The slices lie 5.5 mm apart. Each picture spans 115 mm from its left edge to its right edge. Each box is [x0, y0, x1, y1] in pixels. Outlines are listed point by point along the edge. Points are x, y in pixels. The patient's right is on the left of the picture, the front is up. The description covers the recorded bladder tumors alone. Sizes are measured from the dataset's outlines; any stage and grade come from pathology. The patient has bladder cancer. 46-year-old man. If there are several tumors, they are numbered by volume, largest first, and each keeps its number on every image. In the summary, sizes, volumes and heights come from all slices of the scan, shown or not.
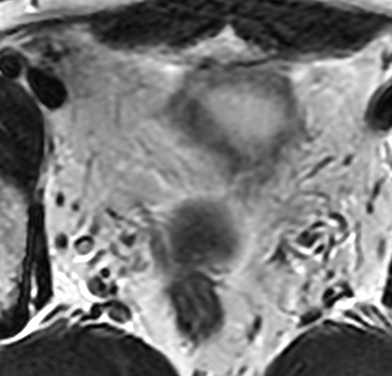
MRI of the bladder: 9 axial T2-weighted images, ordered from cranial to caudal.
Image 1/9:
The slice passes just above the recorded tumor.
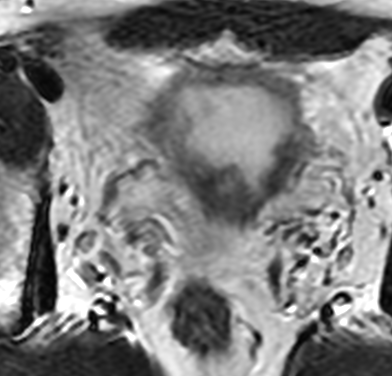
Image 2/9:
There is a mass, 3.1 x 1.7 cm on this image. Position: mass outline 294,139 298,151 296,166 283,190 274,197 234,208 225,201 212,201 201,190 199,177 210,168 223,166 239,166 245,184 256,184 263,170 272,166 278,148.
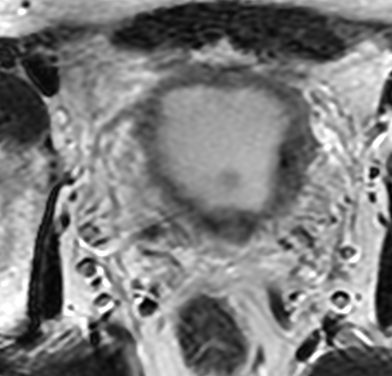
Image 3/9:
There is a mass to the patient's left of the midline, 2.6 x 1.0 cm on this image. Position: mass box [260, 128, 305, 208].
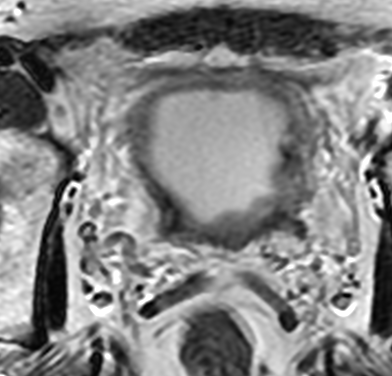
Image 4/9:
A mass is seen; it measures 3.8 x 1.4 cm on this slice. Position: mass outline 294,133 303,151 305,179 292,201 241,239 212,232 217,219 228,208 245,210 254,197 272,195 270,184 278,170 283,144.
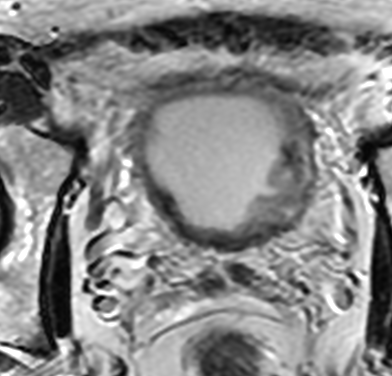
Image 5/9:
There is a mass to the patient's left of the midline, 3.4 x 1.4 cm on this image. Position: mass box [234, 137, 305, 237].
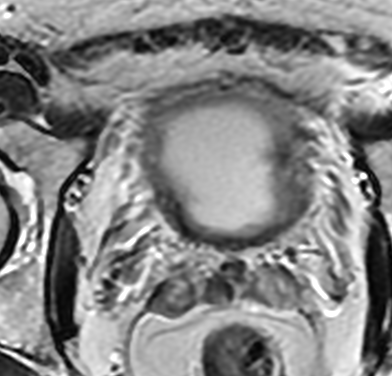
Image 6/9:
A mass is seen to the patient's left of the midline; it measures 3.4 x 1.7 cm on this slice. Position: mass box [245, 121, 308, 235].
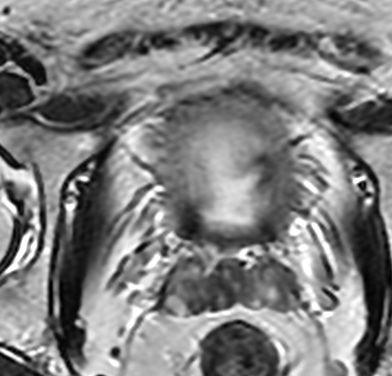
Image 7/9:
There is a mass, 2.7 x 1.5 cm on this image. Position: mass box [243, 132, 290, 222].
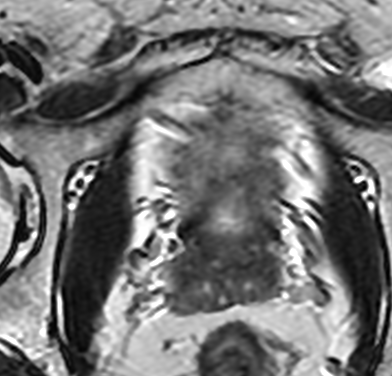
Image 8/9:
A mass measures 2.7 x 1.6 cm in this plane. Position: mass box [225, 139, 281, 226].
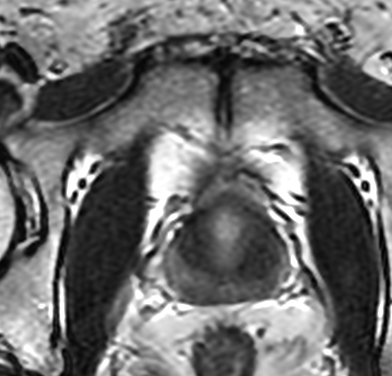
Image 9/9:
This image lies below the recorded tumor.
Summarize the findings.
- A single bladder tumor is recorded.
- The tumor: 3.4 x 1.4 x 3.9 cm on the patient's left, about 11 mL; largest cross-section at or near image 5.
- Recorded pathology: muscle-invasive, T4.